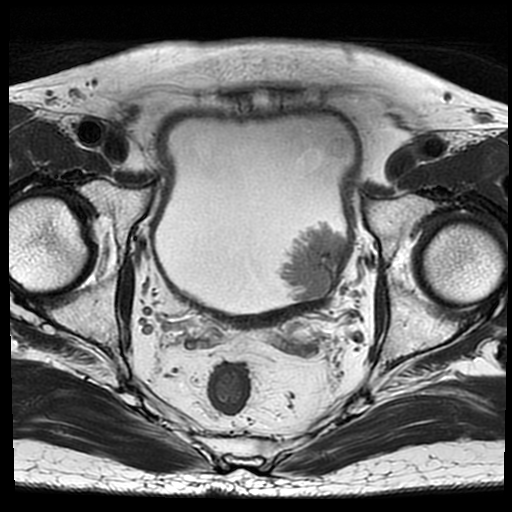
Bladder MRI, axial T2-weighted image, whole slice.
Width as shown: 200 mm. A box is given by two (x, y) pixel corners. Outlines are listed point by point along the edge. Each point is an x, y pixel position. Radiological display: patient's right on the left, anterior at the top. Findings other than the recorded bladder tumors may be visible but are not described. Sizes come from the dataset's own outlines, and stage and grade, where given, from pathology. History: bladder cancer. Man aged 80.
There is a bladder tumor to the patient's left of the midline, 34 x 24 mm on this image.
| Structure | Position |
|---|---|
| bladder tumor | box (276, 219)-(349, 300) |
Pathology result: pTa, non-invasive papillary carcinoma; low grade.